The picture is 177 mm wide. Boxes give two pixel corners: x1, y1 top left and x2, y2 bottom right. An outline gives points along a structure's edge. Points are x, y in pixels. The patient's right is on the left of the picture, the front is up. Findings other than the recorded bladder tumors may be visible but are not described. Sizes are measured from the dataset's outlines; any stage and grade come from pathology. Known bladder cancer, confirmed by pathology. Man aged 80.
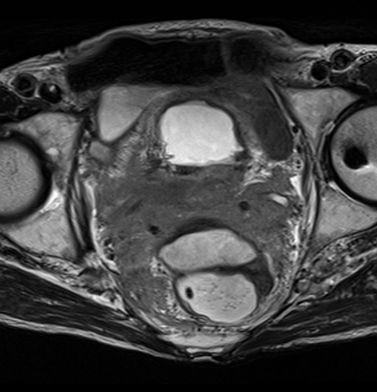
MRI of the pelvis, T2-weighted axial section.
The bladder tumor lies at outline 139,151 150,152 156,163 174,166 242,163 250,171 283,168 304,198 290,259 278,259 248,236 211,220 191,220 168,235 154,254 167,288 168,310 150,314 128,302 110,274 99,244 95,195 99,183.
A bladder tumor is seen; it measures 99 x 77 mm on this slice.
Pathology: muscle-invasive bladder cancer, pT4, high grade.